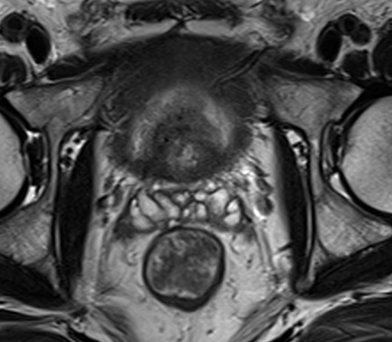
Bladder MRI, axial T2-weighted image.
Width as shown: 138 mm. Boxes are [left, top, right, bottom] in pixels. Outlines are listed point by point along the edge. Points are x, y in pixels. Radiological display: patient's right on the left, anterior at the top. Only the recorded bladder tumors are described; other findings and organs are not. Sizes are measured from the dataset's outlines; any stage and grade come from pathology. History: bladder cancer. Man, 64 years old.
There is a bladder mass, 31 x 18 mm on this image. This slice lies below its largest section.
Positions:
- Bladder mass: outline 181,89 195,89 201,93 206,103 202,114 192,107 186,107 183,112 169,114 151,135 153,155 142,155 140,144 144,142 137,132 140,124 139,114 149,101 158,101 162,108 171,105 176,93